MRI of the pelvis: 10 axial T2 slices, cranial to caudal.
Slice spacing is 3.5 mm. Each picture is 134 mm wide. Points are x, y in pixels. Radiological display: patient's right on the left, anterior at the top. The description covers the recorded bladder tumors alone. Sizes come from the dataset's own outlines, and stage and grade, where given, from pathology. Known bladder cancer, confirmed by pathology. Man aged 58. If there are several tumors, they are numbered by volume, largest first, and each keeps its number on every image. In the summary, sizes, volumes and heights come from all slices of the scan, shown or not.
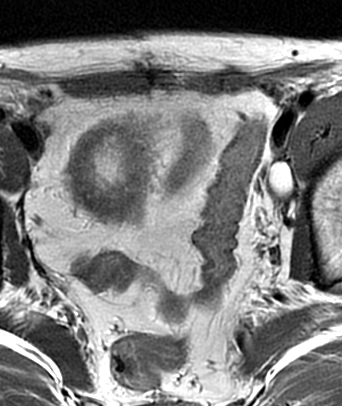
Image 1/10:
The slice passes just above the recorded tumor.
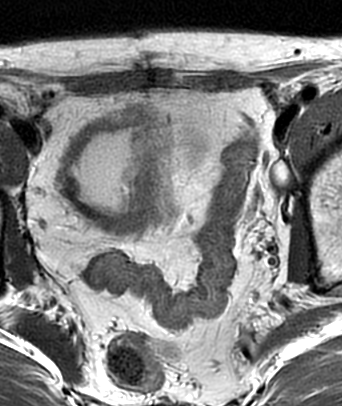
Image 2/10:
A bladder mass measures 30 x 15 mm in this plane. Its largest section is on another slice. Position: bladder mass (140, 176).
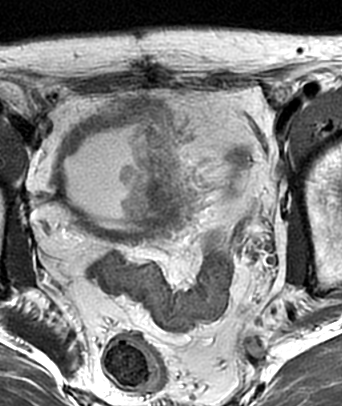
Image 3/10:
A bladder mass is seen; it measures 42 x 25 mm on this slice. It is larger on other slices. Position: bladder mass (152, 188).
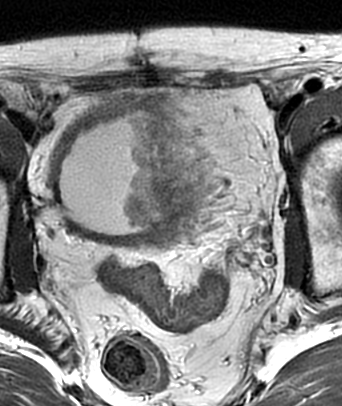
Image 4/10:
A bladder mass measures 46 x 31 mm in this plane. Position: bladder mass (161, 190).
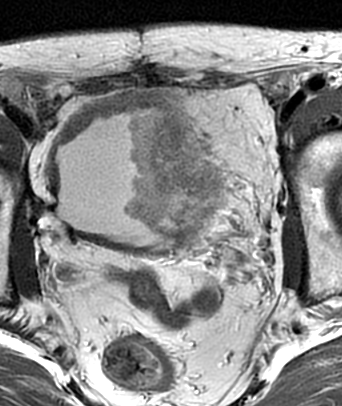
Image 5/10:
There is a bladder mass, 52 x 38 mm on this image. Position: bladder mass (174, 190).
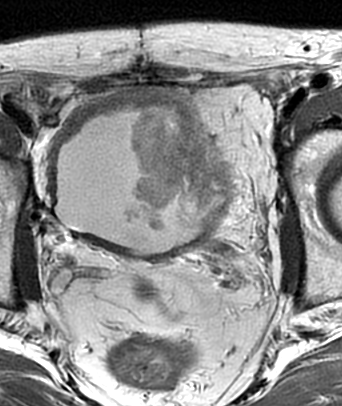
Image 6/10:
There is a bladder mass, 50 x 42 mm on this image. Position: bladder mass (171, 162).
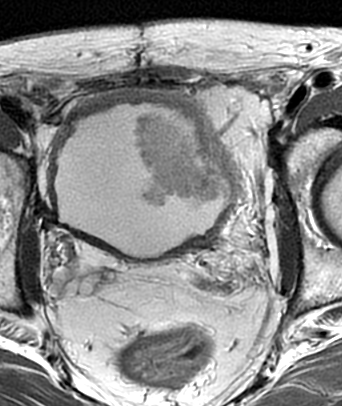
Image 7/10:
A bladder mass measures 47 x 33 mm in this plane. Position: bladder mass (181, 164).
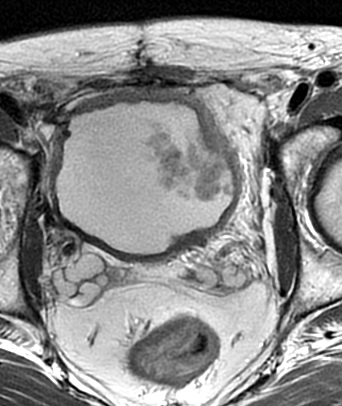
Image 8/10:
There is a bladder mass, 42 x 26 mm on this image. Position: bladder mass (197, 171).
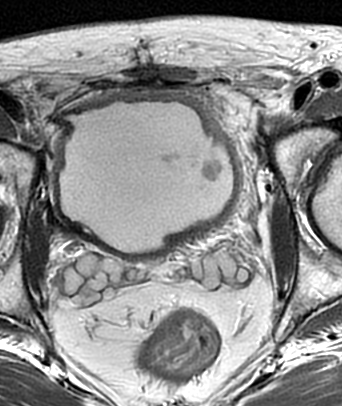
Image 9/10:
A bladder mass is seen to the patient's left of the midline; it measures 11 x 10 mm on this slice. This slice lies below its largest section. Position: bladder mass (212, 169).
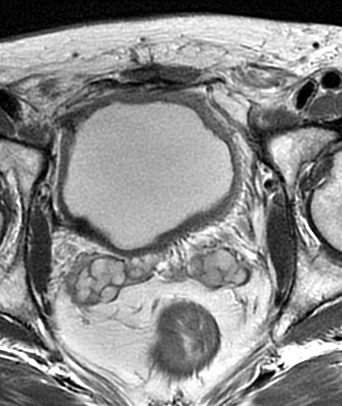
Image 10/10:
This image lies below the recorded tumor.
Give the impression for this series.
There is one recorded bladder tumor. The tumor: 52 x 38 x 28 mm, about 21 mL; largest cross-section at or near image 5. Pathology result: pT2, invading muscle; high grade.